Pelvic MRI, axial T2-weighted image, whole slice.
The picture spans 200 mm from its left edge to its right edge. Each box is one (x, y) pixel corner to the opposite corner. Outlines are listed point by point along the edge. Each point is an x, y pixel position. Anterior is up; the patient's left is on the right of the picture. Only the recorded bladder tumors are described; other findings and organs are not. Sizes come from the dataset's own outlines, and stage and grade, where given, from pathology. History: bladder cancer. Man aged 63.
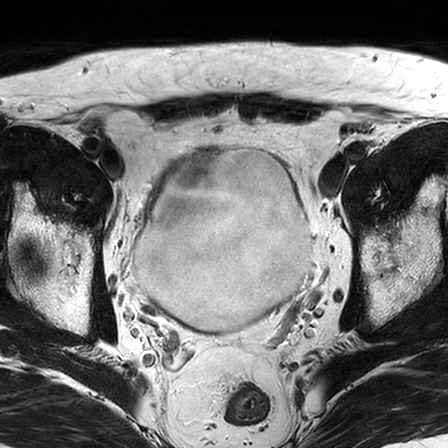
A tumor measures 31 x 17 mm in this plane. It is larger on other slices.
The tumor is seen at box (160, 146) to (221, 189).